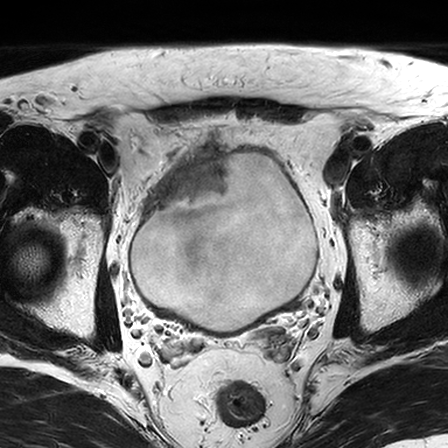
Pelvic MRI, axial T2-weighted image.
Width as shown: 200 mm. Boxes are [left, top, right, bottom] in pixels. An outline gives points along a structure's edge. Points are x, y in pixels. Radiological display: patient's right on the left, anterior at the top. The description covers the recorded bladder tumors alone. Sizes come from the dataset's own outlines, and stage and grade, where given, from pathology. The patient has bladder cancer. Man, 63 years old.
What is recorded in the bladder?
A bladder tumor is seen on the patient's right; it measures 5.3 x 2.9 cm on this slice.
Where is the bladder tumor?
Outline 209,131 216,132 228,147 224,174 229,190 225,194 208,191 200,202 190,202 187,197 173,208 154,209 141,223 139,205 145,191 158,183 162,173 177,158 196,147.
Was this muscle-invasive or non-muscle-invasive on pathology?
Pathology recorded a high-grade, muscle-invasive tumor (pT3).